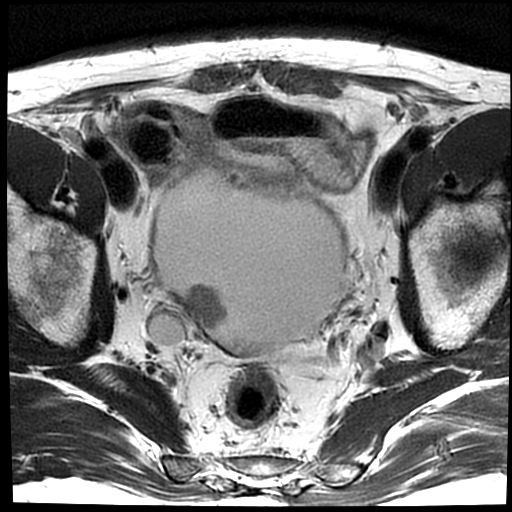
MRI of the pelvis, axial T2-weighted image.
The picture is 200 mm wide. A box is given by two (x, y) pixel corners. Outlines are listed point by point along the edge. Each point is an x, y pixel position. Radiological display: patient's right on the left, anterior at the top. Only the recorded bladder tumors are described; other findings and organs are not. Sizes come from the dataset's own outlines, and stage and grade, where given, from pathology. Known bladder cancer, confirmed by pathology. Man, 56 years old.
A bladder tumor on the patient's right measures 1.8 x 1.5 cm in this plane.
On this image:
- Bladder tumor: outline (196, 284) (205, 284) (210, 287) (219, 302) (226, 308) (226, 313) (211, 327) (207, 327) (200, 319) (194, 318) (184, 305) (185, 292)
Pathology result: pT2, invading muscle; high grade.